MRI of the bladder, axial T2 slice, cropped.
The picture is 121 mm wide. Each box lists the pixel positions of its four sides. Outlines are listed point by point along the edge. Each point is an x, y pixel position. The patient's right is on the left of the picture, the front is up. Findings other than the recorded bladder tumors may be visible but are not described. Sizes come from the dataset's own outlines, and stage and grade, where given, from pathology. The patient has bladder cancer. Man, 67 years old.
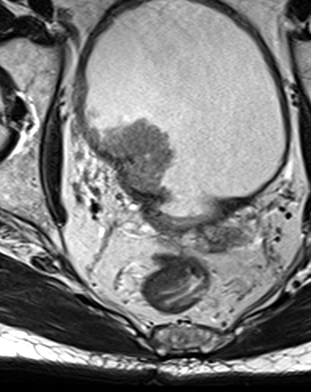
Mass: outline (87, 101) (90, 109) (98, 109) (101, 114) (90, 120) (92, 127) (148, 119) (170, 133) (175, 165) (162, 172) (160, 183) (175, 189) (173, 202) (157, 194) (130, 189) (120, 167) (104, 154) (92, 135).
A mass on the patient's right measures 52 x 27 mm in this plane.
Pathology recorded a high-grade, muscle-invasive tumor (pT2).